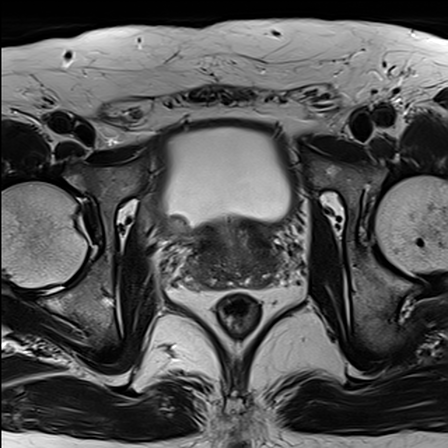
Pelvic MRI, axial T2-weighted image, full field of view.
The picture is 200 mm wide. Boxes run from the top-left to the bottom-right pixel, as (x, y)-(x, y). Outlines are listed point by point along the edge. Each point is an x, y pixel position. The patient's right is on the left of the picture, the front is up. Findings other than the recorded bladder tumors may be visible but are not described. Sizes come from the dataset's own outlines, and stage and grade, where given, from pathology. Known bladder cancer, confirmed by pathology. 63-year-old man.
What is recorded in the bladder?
A bladder mass is seen on the patient's right; it measures 12 x 7 mm on this slice. It is larger on other slices.
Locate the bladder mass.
Box (168, 214)-(189, 231).